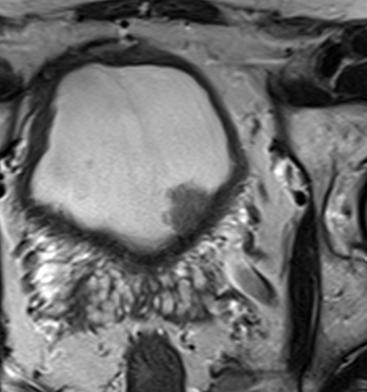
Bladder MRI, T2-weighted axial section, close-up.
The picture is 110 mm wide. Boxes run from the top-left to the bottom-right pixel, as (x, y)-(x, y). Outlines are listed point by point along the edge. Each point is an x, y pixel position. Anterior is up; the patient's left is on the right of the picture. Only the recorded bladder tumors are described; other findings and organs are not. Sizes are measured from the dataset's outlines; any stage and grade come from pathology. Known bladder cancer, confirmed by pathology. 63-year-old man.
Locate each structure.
Bladder mass: box (159, 182)-(214, 235).
A bladder mass is seen; it measures 19 x 15 mm on this slice. It is larger on other slices.